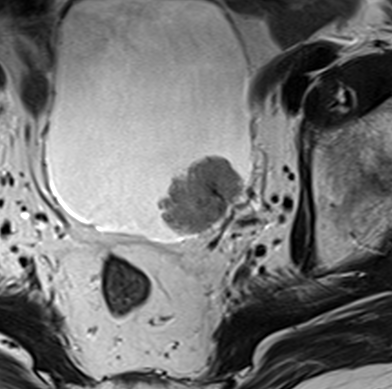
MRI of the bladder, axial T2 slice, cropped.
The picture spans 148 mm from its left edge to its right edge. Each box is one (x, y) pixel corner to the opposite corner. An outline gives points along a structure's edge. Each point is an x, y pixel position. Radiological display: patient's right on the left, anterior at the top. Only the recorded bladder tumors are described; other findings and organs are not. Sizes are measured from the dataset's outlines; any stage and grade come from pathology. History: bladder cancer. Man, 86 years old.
There is a bladder tumor to the patient's left of the midline, 3.6 x 2.7 cm on this image.
The bladder tumor occupies outline 204,155 231,164 244,180 242,197 230,199 222,208 224,215 211,228 200,233 175,233 160,220 164,211 159,208 159,200 170,193 171,179 180,177 190,162.
Recorded pathology: non-muscle-invasive, T1.